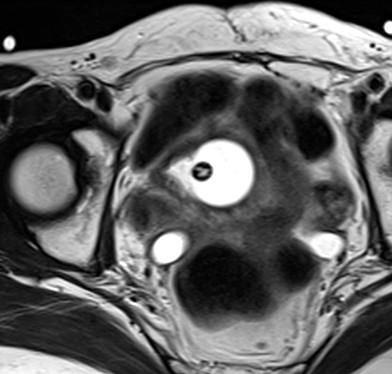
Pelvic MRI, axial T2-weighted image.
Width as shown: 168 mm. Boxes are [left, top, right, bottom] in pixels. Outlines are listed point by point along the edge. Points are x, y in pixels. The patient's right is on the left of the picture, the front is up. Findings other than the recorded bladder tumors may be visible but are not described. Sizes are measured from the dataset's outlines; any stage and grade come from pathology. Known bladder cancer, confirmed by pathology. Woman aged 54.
A tumor measures 48 x 45 mm in this plane. Its largest section is on another slice.
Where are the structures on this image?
Tumor: outline 220,122 241,122 249,127 274,185 272,202 267,209 240,223 212,223 198,220 165,182 174,180 185,183 211,207 223,207 245,192 254,178 254,163 238,144 214,134 214,125.